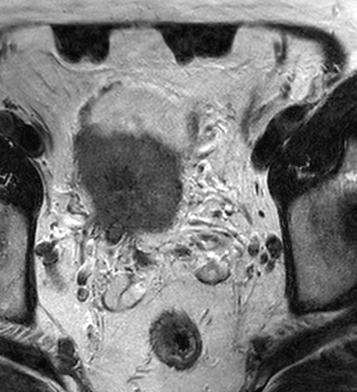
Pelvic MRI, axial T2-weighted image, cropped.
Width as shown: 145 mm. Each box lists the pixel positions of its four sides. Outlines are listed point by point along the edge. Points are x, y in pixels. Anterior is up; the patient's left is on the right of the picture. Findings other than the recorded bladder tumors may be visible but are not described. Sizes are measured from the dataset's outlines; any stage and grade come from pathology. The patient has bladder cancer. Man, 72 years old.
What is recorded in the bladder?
There is a bladder mass, 54 x 47 mm on this image.
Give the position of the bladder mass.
Box left=76, top=122, right=183, bottom=241.
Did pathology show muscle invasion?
Recorded pathology: muscle-invasive, T4.